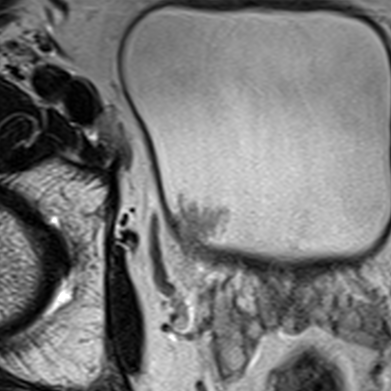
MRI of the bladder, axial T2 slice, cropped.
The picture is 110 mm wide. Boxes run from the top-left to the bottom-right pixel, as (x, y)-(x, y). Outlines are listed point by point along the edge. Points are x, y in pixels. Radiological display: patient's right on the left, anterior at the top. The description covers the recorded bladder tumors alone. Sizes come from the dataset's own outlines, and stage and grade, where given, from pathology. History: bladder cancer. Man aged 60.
A tumor is seen to the patient's right of the midline; it measures 18 x 15 mm on this slice.
The tumor is seen at box (174, 192)-(231, 246).
Recorded pathology: non-muscle-invasive, Ta.